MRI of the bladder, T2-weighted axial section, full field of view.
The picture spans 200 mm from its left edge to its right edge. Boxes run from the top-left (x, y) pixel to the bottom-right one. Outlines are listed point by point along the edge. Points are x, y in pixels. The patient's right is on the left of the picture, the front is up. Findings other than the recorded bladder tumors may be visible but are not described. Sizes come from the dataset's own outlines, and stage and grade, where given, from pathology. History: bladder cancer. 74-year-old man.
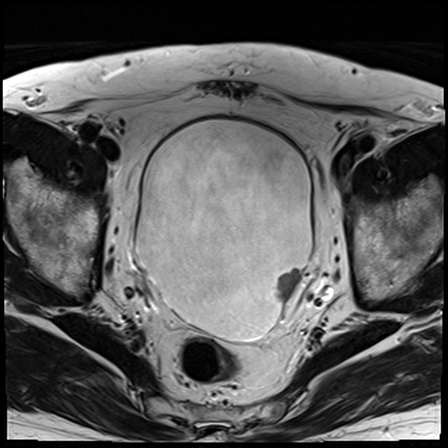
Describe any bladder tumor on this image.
A mass to the patient's left of the midline measures 18 x 10 mm in this plane.
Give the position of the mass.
Outline 291,266 300,269 300,277 284,303 280,303 275,298 275,293 277,290 272,287 277,284 277,277 284,272 287,272.
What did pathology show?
Recorded pathology: muscle-invasive, T3.